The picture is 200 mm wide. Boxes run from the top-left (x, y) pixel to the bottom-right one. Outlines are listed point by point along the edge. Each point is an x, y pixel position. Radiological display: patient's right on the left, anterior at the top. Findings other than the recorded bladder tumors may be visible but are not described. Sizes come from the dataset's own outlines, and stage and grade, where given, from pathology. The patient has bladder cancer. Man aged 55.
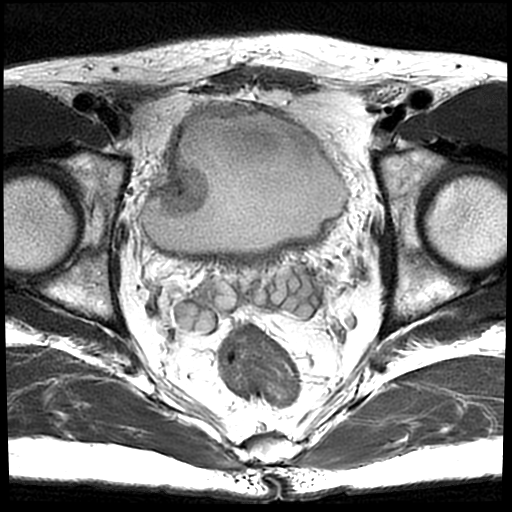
Bladder MRI, T2-weighted axial section, full field of view.
A bladder mass on the patient's right measures 2.8 x 2.6 cm in this plane.
[{"name": "bladder mass", "at": "box (145, 148) to (207, 218)"}]
Pathology: non-muscle-invasive bladder cancer, pTa, high grade.